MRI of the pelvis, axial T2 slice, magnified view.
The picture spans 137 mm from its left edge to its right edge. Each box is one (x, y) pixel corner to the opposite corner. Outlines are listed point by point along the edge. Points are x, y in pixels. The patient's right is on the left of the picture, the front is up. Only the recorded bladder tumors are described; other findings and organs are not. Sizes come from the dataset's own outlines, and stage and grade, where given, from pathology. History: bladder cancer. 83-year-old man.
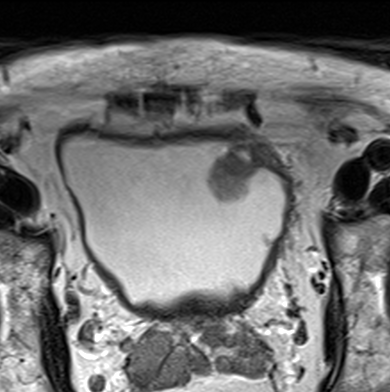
A bladder tumor measures 2.0 x 1.7 cm in this plane.
The bladder tumor lies at box (207, 150) to (258, 202).